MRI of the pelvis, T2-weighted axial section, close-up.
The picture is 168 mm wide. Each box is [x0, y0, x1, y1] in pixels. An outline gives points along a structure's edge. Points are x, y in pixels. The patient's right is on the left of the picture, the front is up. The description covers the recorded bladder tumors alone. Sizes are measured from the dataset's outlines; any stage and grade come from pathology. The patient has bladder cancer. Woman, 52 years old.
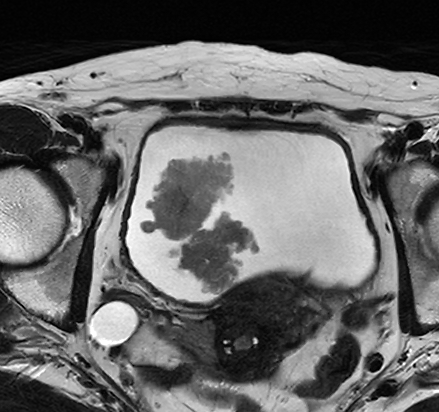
The bladder tumor lies at box [140, 151, 260, 295].
A bladder tumor is seen; it measures 56 x 47 mm on this slice.
Pathology result: pT2, invading muscle; high grade.